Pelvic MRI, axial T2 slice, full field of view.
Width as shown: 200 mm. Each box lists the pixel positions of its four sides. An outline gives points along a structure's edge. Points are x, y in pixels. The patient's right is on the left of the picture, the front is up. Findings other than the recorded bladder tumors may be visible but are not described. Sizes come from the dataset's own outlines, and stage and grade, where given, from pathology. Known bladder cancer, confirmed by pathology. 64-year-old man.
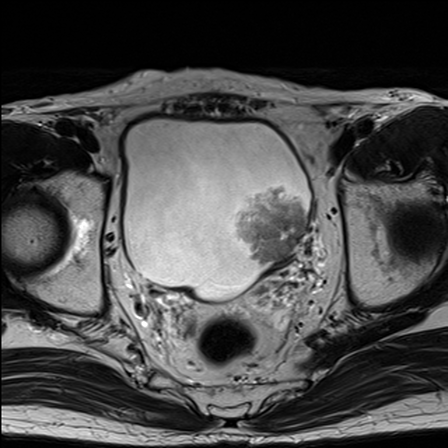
A tumor is seen to the patient's left of the midline; it measures 3.9 x 3.5 cm on this slice.
The tumor is seen at outline (272, 184) (301, 195) (305, 226) (289, 254) (261, 266) (237, 241) (227, 217) (240, 209) (244, 195).
Recorded pathology: non-muscle-invasive, Ta.